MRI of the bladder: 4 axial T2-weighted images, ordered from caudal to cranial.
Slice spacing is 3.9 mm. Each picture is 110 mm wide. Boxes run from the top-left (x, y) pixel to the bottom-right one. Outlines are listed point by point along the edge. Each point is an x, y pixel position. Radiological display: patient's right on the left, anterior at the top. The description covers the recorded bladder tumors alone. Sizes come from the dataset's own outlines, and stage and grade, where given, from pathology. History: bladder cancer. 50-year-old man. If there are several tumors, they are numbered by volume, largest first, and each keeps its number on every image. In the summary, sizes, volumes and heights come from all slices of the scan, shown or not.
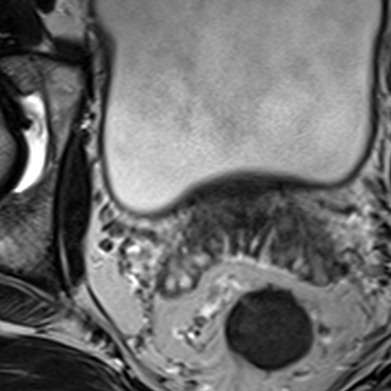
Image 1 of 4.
The slice passes just below the recorded tumor.
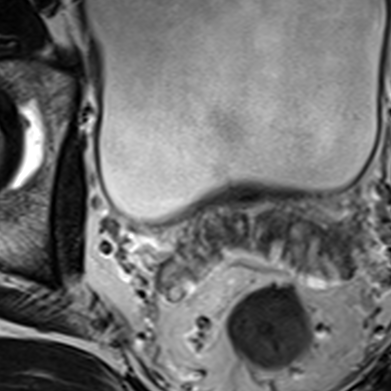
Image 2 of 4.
A bladder tumor is seen; it measures 5 x 4 mm on this slice. It is larger on other slices. Position: bladder tumor box (212, 165) to (228, 177).
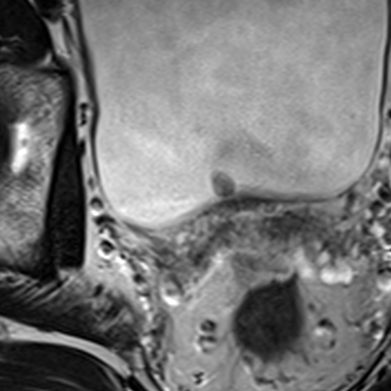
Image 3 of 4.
A bladder tumor is seen; it measures 9 x 7 mm on this slice. Position: bladder tumor box (209, 169) to (235, 197).
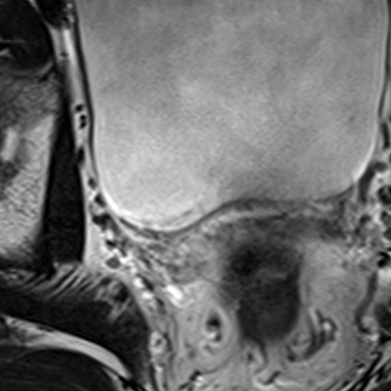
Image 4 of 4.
The slice passes just above the recorded tumor.
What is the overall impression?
A single bladder tumor is recorded. The tumor: 9 x 7 mm; largest cross-section at or near image 3. Recorded pathology: non-muscle-invasive, Ta.